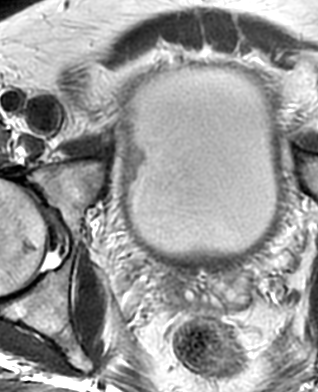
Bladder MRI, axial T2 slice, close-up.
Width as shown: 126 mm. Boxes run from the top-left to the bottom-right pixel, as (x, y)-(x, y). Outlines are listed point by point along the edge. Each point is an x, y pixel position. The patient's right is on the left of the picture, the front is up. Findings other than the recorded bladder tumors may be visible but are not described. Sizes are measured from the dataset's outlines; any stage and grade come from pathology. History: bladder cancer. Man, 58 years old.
Findings: A bladder mass on the patient's right measures 28 x 9 mm in this plane. It is larger on other slices.
On this image:
- Bladder mass: outline (131, 126) (132, 137) (143, 151) (143, 163) (141, 170) (132, 180) (129, 193) (125, 196) (123, 158) (128, 143) (129, 128)